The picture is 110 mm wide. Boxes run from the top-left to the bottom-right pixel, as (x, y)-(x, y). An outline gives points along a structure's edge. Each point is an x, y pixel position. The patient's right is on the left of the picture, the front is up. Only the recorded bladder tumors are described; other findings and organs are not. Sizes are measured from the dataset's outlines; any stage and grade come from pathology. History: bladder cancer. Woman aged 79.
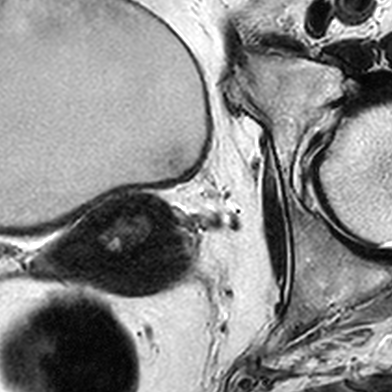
Pelvic MRI, T2-weighted axial section.
[{"name": "bladder tumor", "at": "box (152, 145)-(190, 175)"}]
There is a bladder tumor to the patient's left of the midline, 11 x 9 mm on this image. It is larger on other slices.